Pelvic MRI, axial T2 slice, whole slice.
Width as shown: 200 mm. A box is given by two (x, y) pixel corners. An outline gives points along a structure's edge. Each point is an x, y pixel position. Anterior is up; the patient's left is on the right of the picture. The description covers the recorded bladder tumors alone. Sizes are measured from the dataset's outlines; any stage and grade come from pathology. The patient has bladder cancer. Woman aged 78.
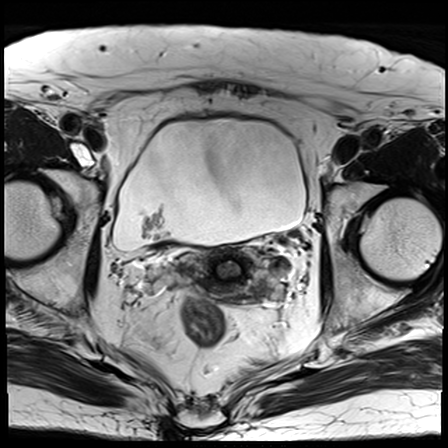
A mass is seen to the patient's right of the midline; it measures 19 x 17 mm on this slice. It is larger on other slices.
The mass is seen at outline (161, 203) (163, 203) (161, 214) (164, 217) (163, 227) (156, 228) (154, 226) (149, 231) (149, 234) (154, 235) (167, 231) (170, 231) (170, 234) (158, 240) (153, 240) (150, 237) (142, 238) (140, 237) (142, 220) (144, 216) (139, 213) (143, 209) (147, 216) (156, 213).